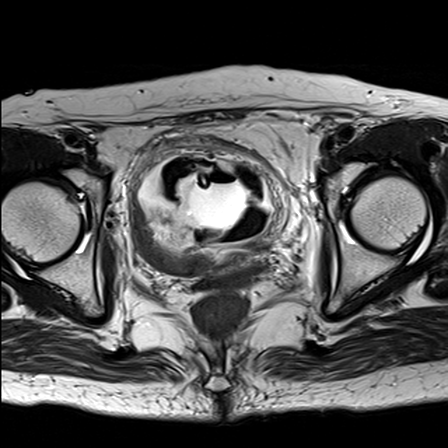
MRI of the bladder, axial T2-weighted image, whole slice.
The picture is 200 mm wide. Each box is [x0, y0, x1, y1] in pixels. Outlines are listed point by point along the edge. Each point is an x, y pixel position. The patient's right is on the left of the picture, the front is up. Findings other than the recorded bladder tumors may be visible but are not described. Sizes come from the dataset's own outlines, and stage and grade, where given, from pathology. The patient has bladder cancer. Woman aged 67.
A tumor is seen mainly on the patient's right; it measures 6.8 x 3.1 cm on this slice. This slice lies below its largest section.
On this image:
- Tumor: outline 126,177 140,179 137,191 139,203 160,245 178,254 203,249 219,259 231,252 245,251 249,251 255,256 207,272 199,277 179,277 154,269 135,254 126,196